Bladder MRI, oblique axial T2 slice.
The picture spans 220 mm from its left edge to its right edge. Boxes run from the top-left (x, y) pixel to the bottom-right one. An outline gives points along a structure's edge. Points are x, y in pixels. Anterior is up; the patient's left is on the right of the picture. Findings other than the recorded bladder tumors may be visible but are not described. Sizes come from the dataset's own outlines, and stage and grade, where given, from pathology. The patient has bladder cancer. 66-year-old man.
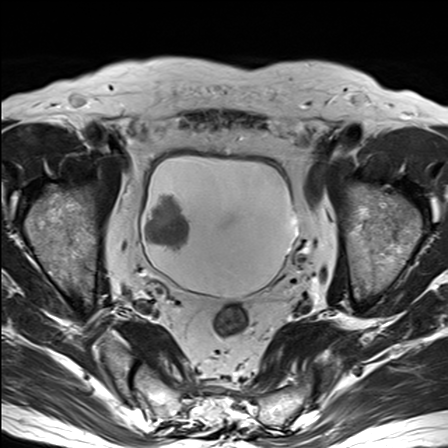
A bladder tumor to the patient's right of the midline measures 29 x 24 mm in this plane.
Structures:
- Bladder tumor: box (141, 193) to (188, 250)
Pathology: non-muscle-invasive bladder cancer, pTa, low grade.